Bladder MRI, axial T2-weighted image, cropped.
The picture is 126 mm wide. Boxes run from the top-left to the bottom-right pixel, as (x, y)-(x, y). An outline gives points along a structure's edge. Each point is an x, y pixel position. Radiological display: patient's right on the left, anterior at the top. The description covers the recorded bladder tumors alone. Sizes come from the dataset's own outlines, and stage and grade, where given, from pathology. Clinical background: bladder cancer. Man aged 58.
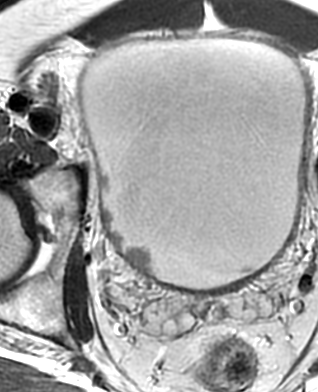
There are two recorded tumor areas on this image, sized in this plane. Area 1: 37 x 11 mm to the patient's right of the midline. Area 2: 6 x 3 mm to the patient's right of the midline.
Tumor area 1 lies at outline (100, 207) (109, 212) (109, 226) (118, 233) (124, 245) (142, 246) (147, 251) (158, 274) (155, 280) (145, 279) (137, 274) (112, 247) (102, 223).
Tumor area 2: box (103, 175)-(109, 188).
Pathology result: pTa, non-invasive papillary carcinoma; high grade.